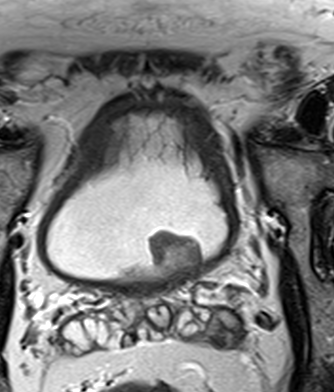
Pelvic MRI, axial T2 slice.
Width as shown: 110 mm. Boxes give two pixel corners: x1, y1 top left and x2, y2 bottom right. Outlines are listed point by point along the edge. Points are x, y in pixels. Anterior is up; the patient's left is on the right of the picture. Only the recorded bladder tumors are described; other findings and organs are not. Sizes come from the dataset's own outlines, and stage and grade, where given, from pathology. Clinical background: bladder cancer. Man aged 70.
A mass measures 2.6 x 1.6 cm in this plane.
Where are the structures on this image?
The mass lies at outline 164,229 175,236 191,234 200,249 200,263 170,274 126,276 126,270 154,265 149,253 149,234.
On pathology this was non-muscle-invasive (T1, invading subepithelial connective tissue) and high grade.